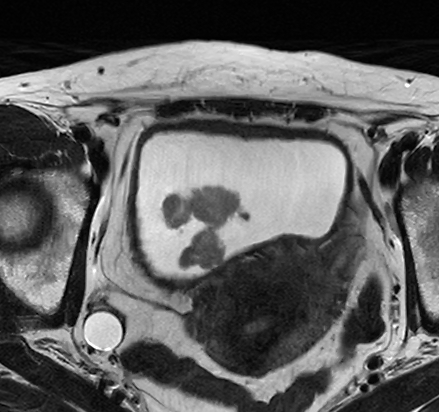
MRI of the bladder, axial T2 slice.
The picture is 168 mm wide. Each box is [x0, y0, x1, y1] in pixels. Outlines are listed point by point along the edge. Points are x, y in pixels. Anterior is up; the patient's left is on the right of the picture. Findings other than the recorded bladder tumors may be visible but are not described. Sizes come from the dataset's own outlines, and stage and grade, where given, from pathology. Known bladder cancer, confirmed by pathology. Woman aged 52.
Findings: A bladder tumor is seen; it measures 38 x 35 mm on this slice. This slice lies above its largest section.
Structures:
- Bladder tumor: box [159, 185, 251, 270]